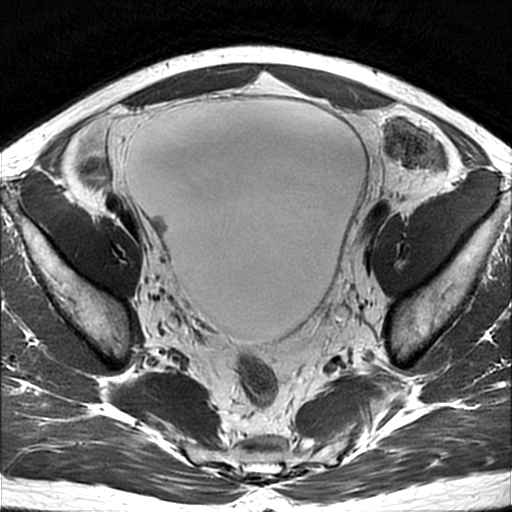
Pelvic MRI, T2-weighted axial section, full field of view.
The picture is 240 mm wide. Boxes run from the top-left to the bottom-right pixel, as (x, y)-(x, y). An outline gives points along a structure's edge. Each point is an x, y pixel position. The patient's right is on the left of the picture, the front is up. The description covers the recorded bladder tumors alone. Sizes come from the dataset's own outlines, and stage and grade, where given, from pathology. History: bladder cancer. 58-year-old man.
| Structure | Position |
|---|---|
| tumor | box (150, 216)-(167, 235) |
There is a tumor to the patient's right of the midline, 10 x 7 mm on this image. Its largest section is on another slice.